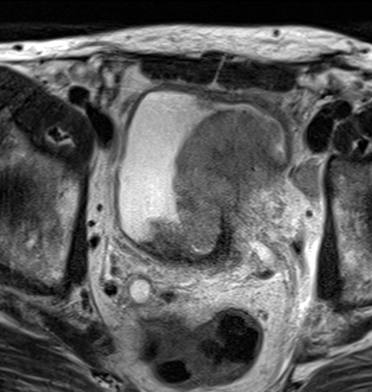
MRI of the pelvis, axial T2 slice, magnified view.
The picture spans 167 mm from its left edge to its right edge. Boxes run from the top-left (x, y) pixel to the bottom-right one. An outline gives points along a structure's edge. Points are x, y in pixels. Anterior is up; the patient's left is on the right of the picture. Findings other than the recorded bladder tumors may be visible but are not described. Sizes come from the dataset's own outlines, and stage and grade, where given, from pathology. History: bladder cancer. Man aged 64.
A bladder tumor measures 70 x 48 mm in this plane.
The bladder tumor occupies box (169, 107) to (287, 251).
Pathology result: pT3, invading perivesical tissue; high grade.